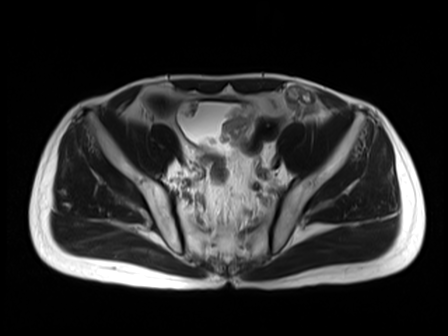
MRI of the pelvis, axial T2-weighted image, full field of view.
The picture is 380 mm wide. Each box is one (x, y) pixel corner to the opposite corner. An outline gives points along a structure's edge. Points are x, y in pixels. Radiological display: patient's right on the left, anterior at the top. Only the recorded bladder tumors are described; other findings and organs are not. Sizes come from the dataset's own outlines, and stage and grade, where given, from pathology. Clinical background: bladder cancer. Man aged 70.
Findings: A bladder tumor is seen; it measures 36 x 24 mm on this slice. This slice lies above its largest section.
Positions:
- Bladder tumor: outline 251,111 252,112 251,119 248,125 245,126 242,133 240,135 238,143 235,146 231,144 231,137 230,136 227,137 227,142 223,140 221,139 221,130 224,121 233,118 235,115 245,116